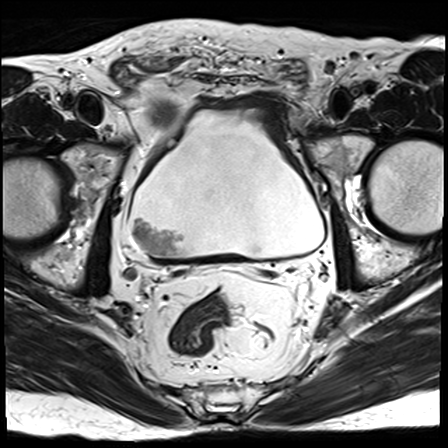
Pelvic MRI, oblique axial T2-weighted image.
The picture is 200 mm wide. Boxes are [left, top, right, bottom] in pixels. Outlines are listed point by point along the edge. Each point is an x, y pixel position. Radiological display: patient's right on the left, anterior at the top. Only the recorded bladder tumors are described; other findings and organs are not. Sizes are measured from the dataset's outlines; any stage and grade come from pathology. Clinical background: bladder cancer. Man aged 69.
A bladder mass is seen to the patient's right of the midline; it measures 27 x 17 mm on this slice.
The bladder mass lies at box [132, 217, 184, 257].
Pathology result: pTa, non-invasive papillary carcinoma; low grade.